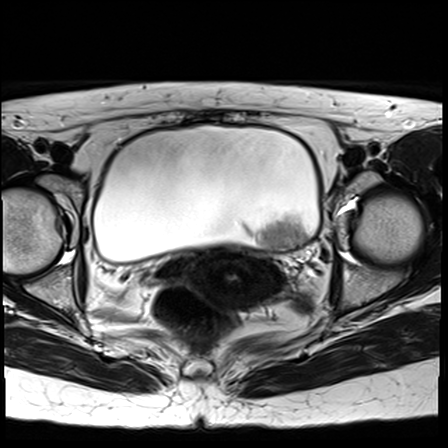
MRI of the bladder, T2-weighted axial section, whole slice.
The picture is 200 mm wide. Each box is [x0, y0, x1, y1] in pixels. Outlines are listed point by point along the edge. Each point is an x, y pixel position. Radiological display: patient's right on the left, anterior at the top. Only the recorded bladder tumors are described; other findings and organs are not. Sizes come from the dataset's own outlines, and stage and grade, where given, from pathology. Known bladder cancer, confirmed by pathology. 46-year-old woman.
A tumor to the patient's left of the midline measures 32 x 20 mm in this plane. It is larger on other slices.
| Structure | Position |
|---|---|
| tumor | outline 289,207 296,210 303,227 311,233 307,241 305,240 291,249 279,249 263,245 256,242 254,237 249,237 241,230 242,220 248,223 254,233 266,221 275,221 279,219 |